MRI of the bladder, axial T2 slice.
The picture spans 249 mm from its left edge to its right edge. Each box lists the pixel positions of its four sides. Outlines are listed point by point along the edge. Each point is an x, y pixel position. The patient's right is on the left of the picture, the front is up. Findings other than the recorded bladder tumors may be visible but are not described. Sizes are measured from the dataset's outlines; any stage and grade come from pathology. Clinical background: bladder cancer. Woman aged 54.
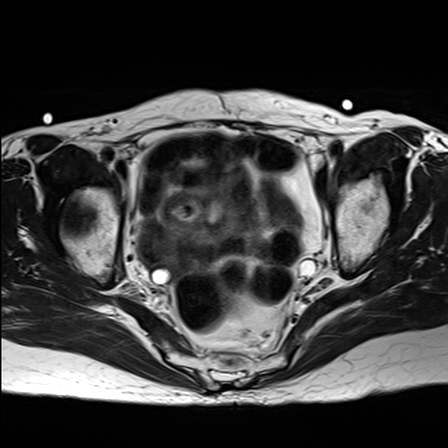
Findings: A mass measures 47 x 33 mm in this plane. It is larger on other slices.
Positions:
- Mass: box left=160, top=188, right=243, bottom=243